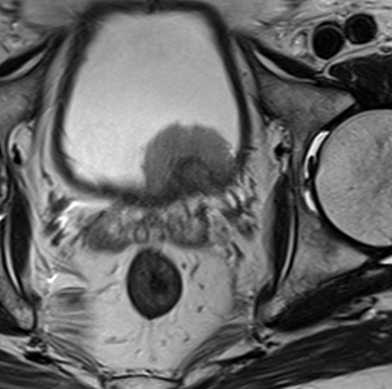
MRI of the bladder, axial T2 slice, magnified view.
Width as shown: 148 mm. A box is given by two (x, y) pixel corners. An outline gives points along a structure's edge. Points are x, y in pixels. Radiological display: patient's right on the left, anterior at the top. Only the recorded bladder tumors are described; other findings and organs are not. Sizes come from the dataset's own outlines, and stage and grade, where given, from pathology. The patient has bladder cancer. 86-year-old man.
There is a bladder tumor, 37 x 27 mm on this image.
The bladder tumor occupies outline (179, 120) (184, 126) (191, 126) (193, 120) (211, 126) (230, 142) (233, 168) (224, 180) (217, 180) (204, 166) (184, 164) (164, 190) (151, 193) (139, 168) (142, 148) (159, 130).
On pathology this was non-muscle-invasive (T1, invading subepithelial connective tissue) and high grade.